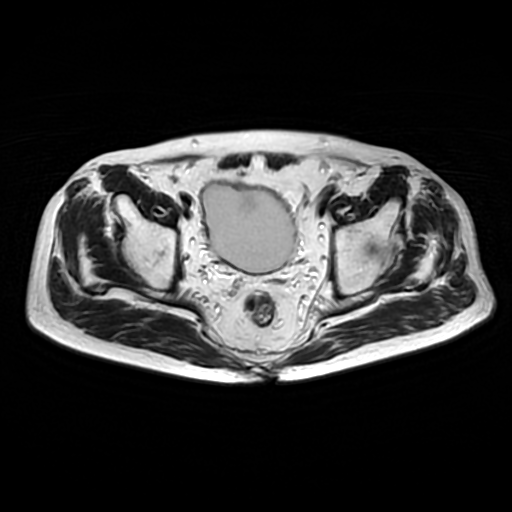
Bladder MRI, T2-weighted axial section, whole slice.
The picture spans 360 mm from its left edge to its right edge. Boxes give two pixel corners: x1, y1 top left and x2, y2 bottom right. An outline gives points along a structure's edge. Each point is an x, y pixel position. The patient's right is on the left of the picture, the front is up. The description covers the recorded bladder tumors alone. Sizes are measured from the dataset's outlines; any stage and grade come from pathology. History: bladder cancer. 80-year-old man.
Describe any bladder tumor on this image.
There is a bladder mass, 18 x 14 mm on this image. Its largest section is on another slice.
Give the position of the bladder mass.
Box x1=237 y1=194 x2=258 y2=215.